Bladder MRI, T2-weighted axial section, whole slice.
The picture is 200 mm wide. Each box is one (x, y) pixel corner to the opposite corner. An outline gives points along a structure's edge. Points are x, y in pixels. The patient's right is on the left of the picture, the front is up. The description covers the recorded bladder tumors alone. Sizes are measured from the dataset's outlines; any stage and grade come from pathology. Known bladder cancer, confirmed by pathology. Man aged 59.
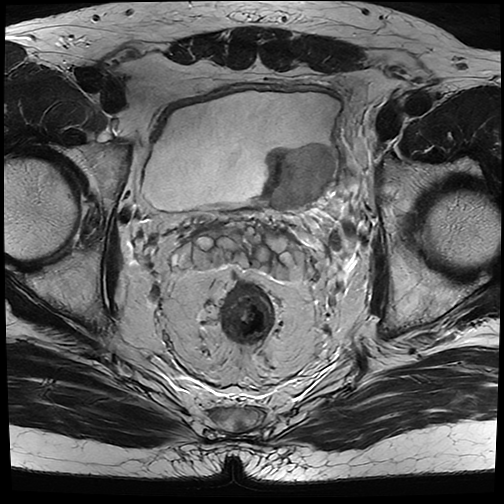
There is a mass to the patient's left of the midline, 35 x 23 mm on this image.
The mass occupies box (270, 143) to (336, 208).
Pathology: muscle-invasive bladder cancer, pT3, high grade.